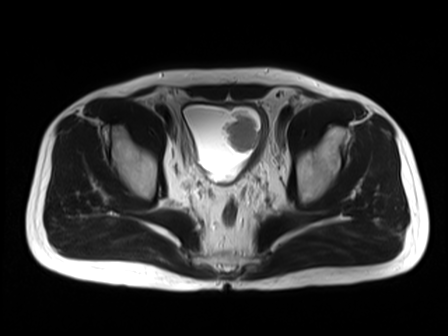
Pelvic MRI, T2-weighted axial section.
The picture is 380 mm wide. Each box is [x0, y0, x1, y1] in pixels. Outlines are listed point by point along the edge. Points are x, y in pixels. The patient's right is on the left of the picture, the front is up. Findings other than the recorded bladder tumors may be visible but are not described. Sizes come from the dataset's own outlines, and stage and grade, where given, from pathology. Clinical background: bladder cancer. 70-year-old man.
Two tumor areas are recorded; sizes are in this plane. Area 1: 3.5 x 3.0 cm. Area 2: 1.4 x 0.8 cm.
Tumor area 1: outline 237,112 242,112 245,115 252,116 255,122 254,130 261,130 258,143 245,151 235,150 231,146 227,135 228,132 226,125 230,121 237,119.
Tumor area 2 occupies box [218, 102, 233, 111].
Recorded pathology: muscle-invasive, T2.